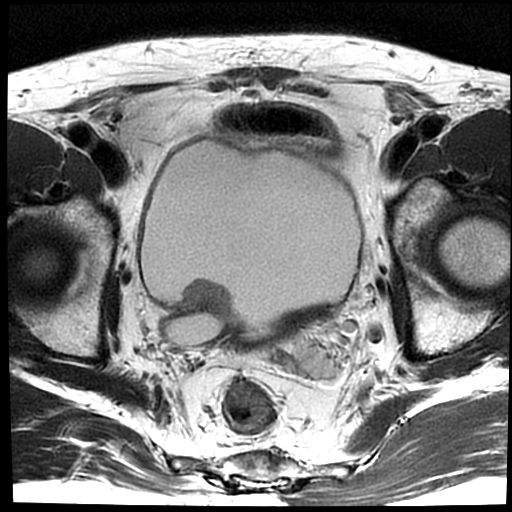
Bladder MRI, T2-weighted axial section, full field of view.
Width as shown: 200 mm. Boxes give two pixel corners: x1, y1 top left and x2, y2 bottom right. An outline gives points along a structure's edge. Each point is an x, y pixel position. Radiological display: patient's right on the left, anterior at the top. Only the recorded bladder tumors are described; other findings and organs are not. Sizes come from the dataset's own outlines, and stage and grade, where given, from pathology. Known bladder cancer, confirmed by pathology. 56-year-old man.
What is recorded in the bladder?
There is a bladder mass to the patient's right of the midline, 22 x 17 mm on this image.
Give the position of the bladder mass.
Box x1=175 y1=278 x2=230 y2=317.
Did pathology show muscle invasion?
Recorded pathology: muscle-invasive, T2.